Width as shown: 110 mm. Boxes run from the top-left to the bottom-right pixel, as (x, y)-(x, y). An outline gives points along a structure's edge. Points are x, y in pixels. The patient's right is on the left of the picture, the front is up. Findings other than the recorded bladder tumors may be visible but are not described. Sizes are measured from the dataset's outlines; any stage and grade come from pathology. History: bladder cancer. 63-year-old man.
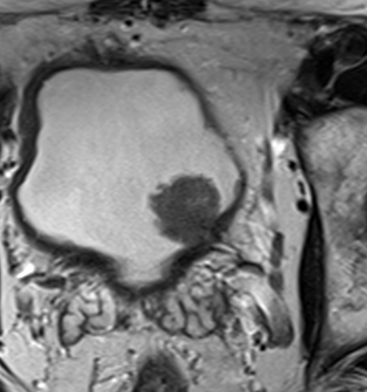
MRI of the pelvis, T2-weighted axial section, magnified view.
There is a tumor, 2.4 x 2.3 cm on this image.
The tumor is seen at outline (180, 174) (205, 176) (218, 191) (212, 237) (197, 245) (180, 245) (157, 234) (153, 222) (159, 218) (147, 209) (147, 195) (159, 195) (157, 184) (170, 184) (172, 176).
Pathology result: pT1, invading subepithelial connective tissue; high grade.